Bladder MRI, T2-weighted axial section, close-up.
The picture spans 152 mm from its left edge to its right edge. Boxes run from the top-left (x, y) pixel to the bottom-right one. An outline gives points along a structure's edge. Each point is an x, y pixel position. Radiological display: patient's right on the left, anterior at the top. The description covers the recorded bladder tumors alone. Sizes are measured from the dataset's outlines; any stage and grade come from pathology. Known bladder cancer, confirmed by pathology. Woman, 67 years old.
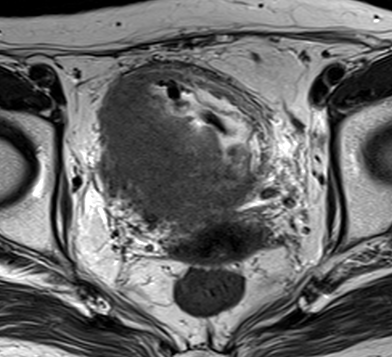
A bladder tumor is seen; it measures 77 x 58 mm on this slice.
The bladder tumor occupies outline 161,63 179,69 184,79 151,84 172,113 216,127 224,156 235,140 251,145 259,179 241,209 256,211 246,219 201,222 164,233 163,222 145,224 131,208 100,196 92,164 100,153 94,124 102,92 111,77.
Pathology recorded a high-grade, muscle-invasive tumor (pT4).